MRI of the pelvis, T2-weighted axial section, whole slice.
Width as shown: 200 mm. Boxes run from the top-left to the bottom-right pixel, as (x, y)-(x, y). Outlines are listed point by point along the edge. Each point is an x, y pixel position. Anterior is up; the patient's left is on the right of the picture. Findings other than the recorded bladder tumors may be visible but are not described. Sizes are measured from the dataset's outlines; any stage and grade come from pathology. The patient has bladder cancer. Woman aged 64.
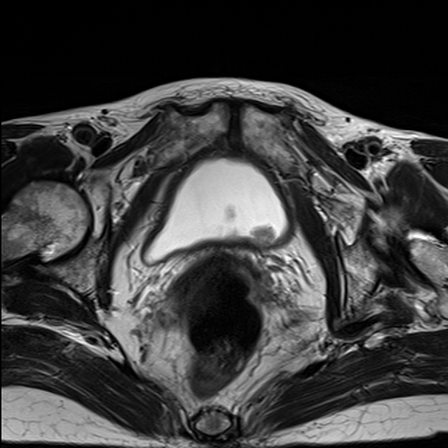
There are three recorded tumor areas on this image, sized in this plane. Area 1: 1.4 x 1.0 cm on the patient's left, larger on other slices. Area 2: 1.0 x 0.6 cm. Area 3: 9 x 6 mm.
Tumor area 1 lies at outline (254, 224) (268, 224) (273, 227) (275, 244) (262, 245) (252, 237) (249, 231).
Tumor area 2 lies at box (216, 225)-(237, 236).
Tumor area 3: box (223, 202)-(234, 222).